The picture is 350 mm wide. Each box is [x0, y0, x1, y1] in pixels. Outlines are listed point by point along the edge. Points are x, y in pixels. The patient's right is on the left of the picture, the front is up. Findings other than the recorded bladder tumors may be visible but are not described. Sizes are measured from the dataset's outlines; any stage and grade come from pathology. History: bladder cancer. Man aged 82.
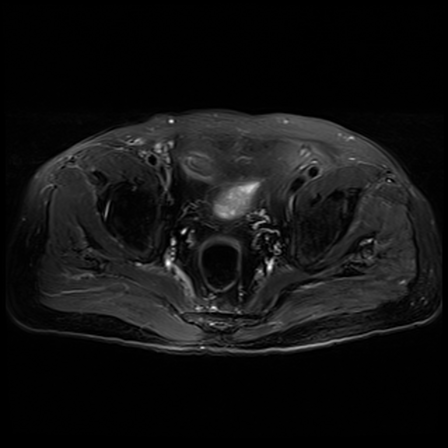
Pelvic MRI, T2-weighted axial section, full field of view.
The bladder tumor lies at box [216, 185, 252, 217].
There is a bladder tumor, 32 x 24 mm on this image. It is larger on other slices.